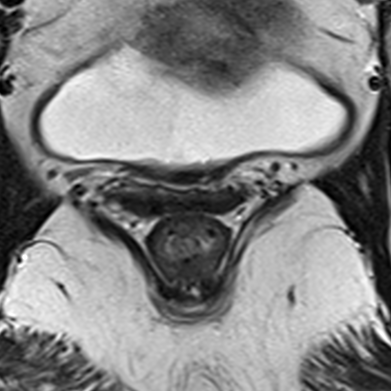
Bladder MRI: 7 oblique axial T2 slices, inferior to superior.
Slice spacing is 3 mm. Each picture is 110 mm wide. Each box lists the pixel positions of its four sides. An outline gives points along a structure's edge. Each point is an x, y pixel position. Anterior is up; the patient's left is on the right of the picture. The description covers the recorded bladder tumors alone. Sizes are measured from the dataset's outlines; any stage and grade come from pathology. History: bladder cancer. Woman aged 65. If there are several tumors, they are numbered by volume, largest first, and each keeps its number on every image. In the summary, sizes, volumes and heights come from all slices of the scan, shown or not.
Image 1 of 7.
This image lies below the recorded tumor.
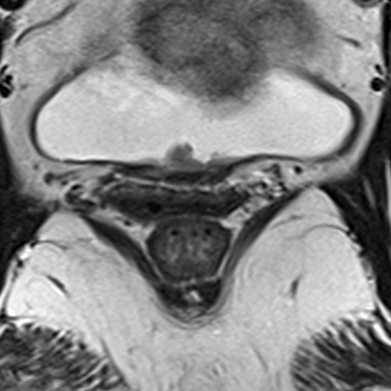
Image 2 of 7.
A mass measures 21 x 9 mm in this plane. Position: mass box left=156, top=143, right=228, bottom=168.
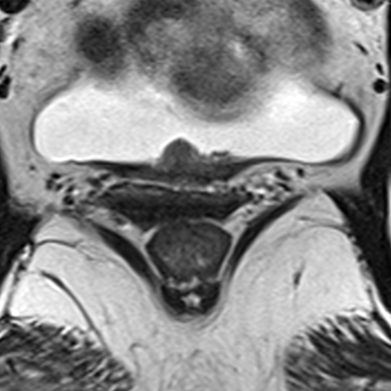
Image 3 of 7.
There is a mass, 22 x 10 mm on this image. Position: mass box left=156, top=136, right=233, bottom=168.
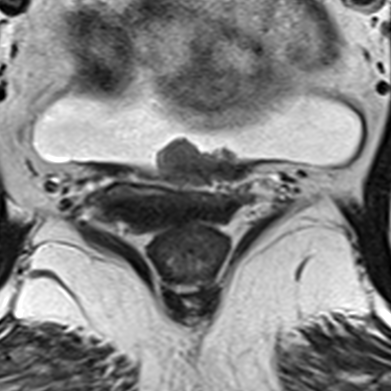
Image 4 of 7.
A mass measures 23 x 10 mm in this plane. Position: mass box left=154, top=136, right=233, bottom=171.
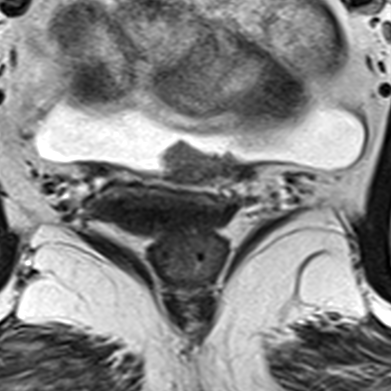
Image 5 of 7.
A mass is seen; it measures 23 x 11 mm on this slice. Position: mass box left=160, top=138, right=242, bottom=175.
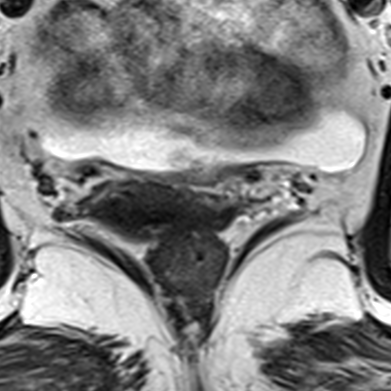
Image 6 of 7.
There is a mass, 20 x 9 mm on this image. Position: mass box left=165, top=145, right=233, bottom=175.
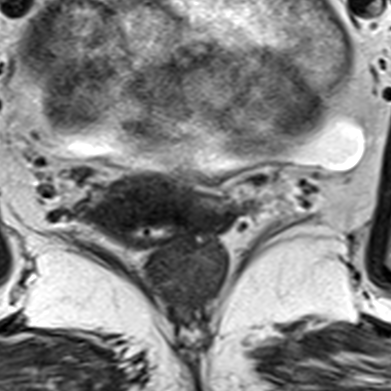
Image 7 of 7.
The slice passes just above the recorded tumor.
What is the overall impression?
A single bladder tumor is recorded. The tumor: 23 x 11 x 15 mm; largest cross-section at or near image 5. On pathology this was non-muscle-invasive (T1, invading subepithelial connective tissue) and high grade.